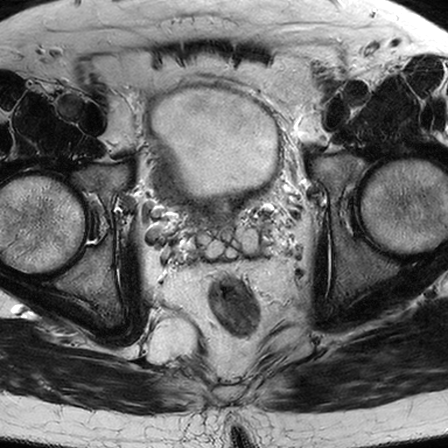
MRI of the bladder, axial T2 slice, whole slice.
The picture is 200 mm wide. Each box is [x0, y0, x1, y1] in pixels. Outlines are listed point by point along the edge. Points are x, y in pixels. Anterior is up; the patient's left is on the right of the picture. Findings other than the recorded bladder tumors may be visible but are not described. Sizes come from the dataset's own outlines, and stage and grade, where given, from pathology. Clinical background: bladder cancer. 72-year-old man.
Findings: A bladder mass is seen on the patient's right; it measures 29 x 13 mm on this slice. It is larger on other slices.
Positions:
- Bladder mass: outline 162,144 168,147 172,154 186,195 184,203 180,205 170,204 153,181 153,172